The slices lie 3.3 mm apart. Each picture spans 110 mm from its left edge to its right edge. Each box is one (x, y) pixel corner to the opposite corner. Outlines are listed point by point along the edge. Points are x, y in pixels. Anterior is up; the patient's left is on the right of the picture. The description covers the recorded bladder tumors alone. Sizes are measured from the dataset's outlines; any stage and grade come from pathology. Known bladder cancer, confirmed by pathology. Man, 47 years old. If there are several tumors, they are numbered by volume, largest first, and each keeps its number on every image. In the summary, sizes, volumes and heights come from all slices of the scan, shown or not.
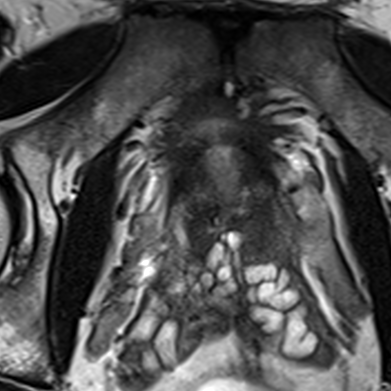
MRI of the pelvis: 7 oblique axial T2-weighted images, ordered from caudal to cranial.
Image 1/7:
The slice passes just below the recorded tumor.
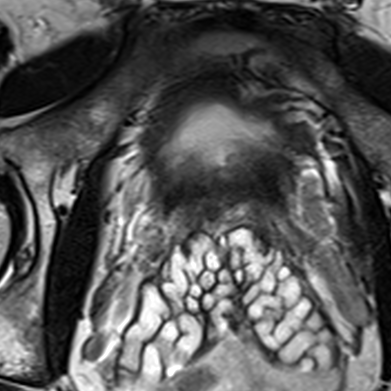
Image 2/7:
There is a tumor, 3 x 2 mm on this image. It is larger on other slices. Position: tumor box (225, 154) to (233, 162).
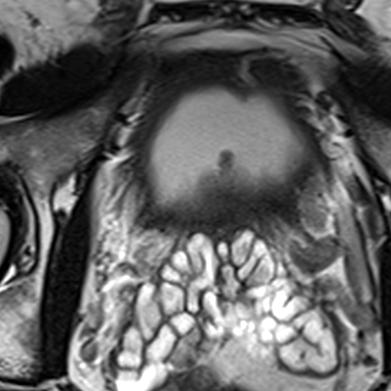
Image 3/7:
A tumor is seen; it measures 7 x 6 mm on this slice. Its largest section is on another slice. Position: tumor box (218, 149) to (235, 171).
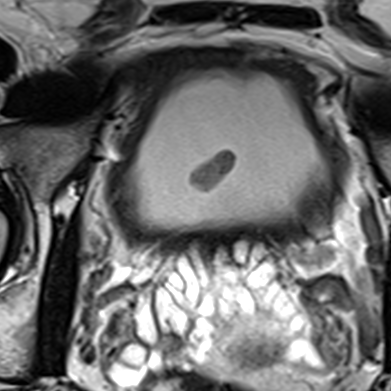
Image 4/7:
A tumor is seen; it measures 1.6 x 0.9 cm on this slice. Position: tumor box (187, 149) to (237, 193).
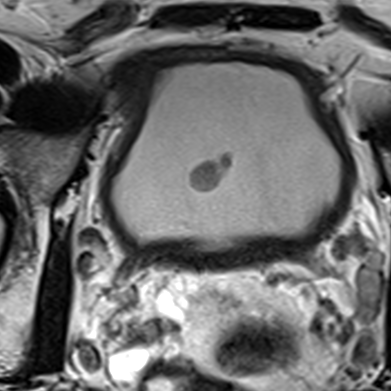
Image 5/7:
There is a tumor, 1.6 x 0.9 cm on this image. Position: tumor box (187, 151) to (233, 193).
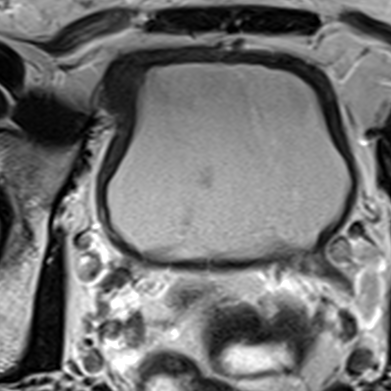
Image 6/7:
A tumor measures 8 x 6 mm in this plane. Its largest section is on another slice. Position: tumor box (196, 163) to (215, 188).
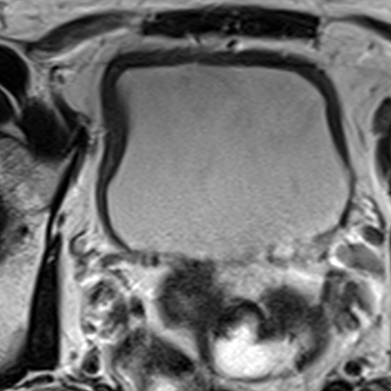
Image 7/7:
This image lies above the recorded tumor.
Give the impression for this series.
A single bladder tumor is recorded. The tumor: 1.6 x 0.9 x 1.6 cm; largest cross-section at or near image 4. Pathology recorded a low-grade, non-muscle-invasive tumor (pTa).